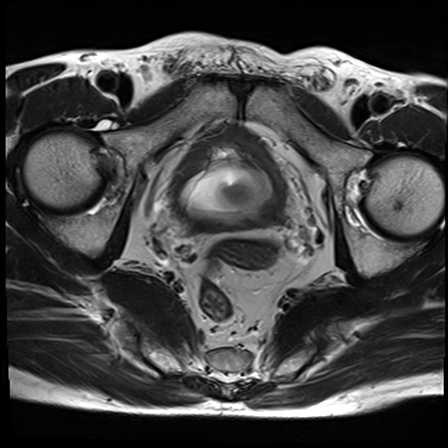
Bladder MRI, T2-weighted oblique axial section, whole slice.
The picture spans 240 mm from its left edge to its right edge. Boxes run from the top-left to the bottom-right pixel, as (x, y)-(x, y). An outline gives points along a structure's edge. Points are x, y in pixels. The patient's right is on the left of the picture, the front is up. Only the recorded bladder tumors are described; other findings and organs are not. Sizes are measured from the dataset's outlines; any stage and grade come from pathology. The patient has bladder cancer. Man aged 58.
The mass occupies outline (268, 196) (273, 196) (277, 200) (277, 214) (273, 219) (256, 216) (258, 207).
A mass is seen on the patient's left; it measures 15 x 12 mm on this slice.
Pathology recorded a high-grade, muscle-invasive tumor (pT3).